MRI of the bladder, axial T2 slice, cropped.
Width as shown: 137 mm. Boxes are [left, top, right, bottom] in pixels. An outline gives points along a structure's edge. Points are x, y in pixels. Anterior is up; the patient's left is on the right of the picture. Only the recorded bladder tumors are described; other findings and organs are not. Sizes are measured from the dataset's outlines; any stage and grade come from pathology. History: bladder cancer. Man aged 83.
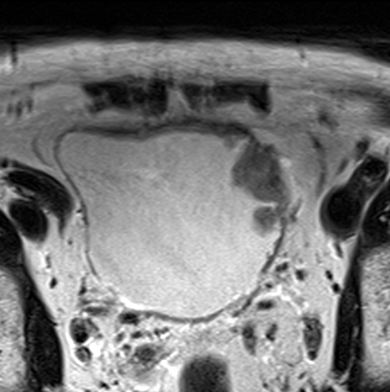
Findings: There are three recorded tumor areas on this image, sized in this plane. Area 1: 2.5 x 1.8 cm. Area 2: 1.2 x 1.2 cm to the patient's left of the midline, pTa low grade on pathology. Area 3: 9 x 6 mm, pTa low grade on pathology.
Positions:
- Tumor area 1: box [230, 139, 284, 202]
- Tumor area 2: box [251, 205, 281, 236]
- Tumor area 3: box [223, 136, 243, 152]